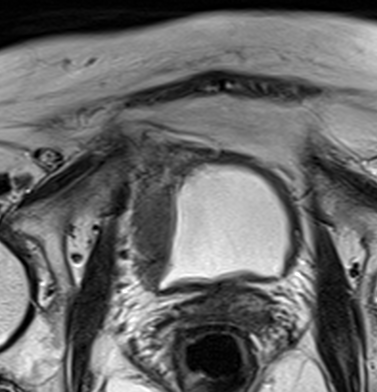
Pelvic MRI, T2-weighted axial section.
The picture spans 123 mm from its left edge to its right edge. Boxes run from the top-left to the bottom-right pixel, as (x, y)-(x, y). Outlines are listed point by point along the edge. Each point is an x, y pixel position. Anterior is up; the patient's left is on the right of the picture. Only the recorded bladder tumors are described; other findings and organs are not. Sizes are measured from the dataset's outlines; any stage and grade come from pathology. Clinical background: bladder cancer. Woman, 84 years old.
A bladder mass is seen to the patient's right of the midline; it measures 31 x 16 mm on this slice.
Structures:
- Bladder mass: box (138, 184)-(175, 275)
Pathology recorded a high-grade, muscle-invasive tumor (pT3).